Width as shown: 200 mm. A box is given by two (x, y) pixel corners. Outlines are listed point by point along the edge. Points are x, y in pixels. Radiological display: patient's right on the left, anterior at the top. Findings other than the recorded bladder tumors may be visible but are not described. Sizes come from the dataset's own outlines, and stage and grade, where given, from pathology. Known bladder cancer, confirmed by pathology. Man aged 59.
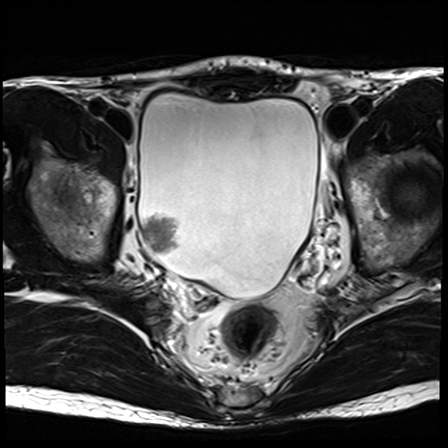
Bladder MRI, axial T2 slice.
Findings: A bladder tumor is seen on the patient's right; it measures 20 x 18 mm on this slice.
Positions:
- Bladder tumor: outline (151, 212) (175, 216) (178, 223) (175, 230) (175, 248) (158, 254) (154, 252) (146, 241) (142, 234) (142, 223)
Recorded pathology: non-muscle-invasive, T1.